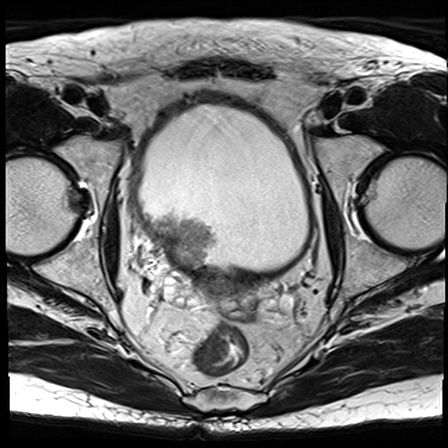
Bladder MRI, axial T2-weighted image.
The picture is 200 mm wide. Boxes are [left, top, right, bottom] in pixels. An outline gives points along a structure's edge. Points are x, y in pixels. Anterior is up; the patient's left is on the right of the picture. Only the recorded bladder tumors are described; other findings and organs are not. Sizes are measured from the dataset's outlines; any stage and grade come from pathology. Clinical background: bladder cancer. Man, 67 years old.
A tumor to the patient's right of the midline measures 4.1 x 2.2 cm in this plane.
Tumor: outline 140,199 142,209 147,213 163,213 174,206 178,217 186,212 191,217 203,217 210,224 219,242 216,247 207,249 203,265 193,266 193,269 177,259 164,237 156,230 151,219 144,217 140,212.
Pathology result: pT2, invading muscle; high grade.